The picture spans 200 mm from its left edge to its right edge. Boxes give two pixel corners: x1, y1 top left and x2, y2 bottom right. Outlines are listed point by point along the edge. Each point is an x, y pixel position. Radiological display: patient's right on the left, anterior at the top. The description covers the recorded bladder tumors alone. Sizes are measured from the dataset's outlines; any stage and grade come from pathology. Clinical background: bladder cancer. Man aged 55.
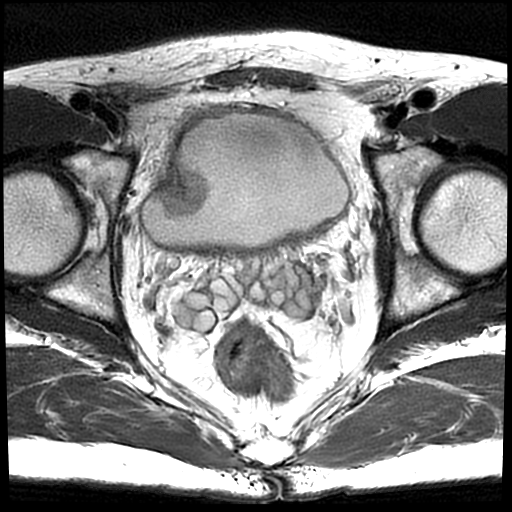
MRI of the pelvis, axial T2-weighted image, whole slice.
The tumor is seen at outline 171,152 183,158 207,180 203,203 196,210 175,218 165,216 159,193 152,192 167,176 167,159.
A tumor on the patient's right measures 2.6 x 2.2 cm in this plane.
Pathology recorded a high-grade, non-muscle-invasive tumor (pTa).